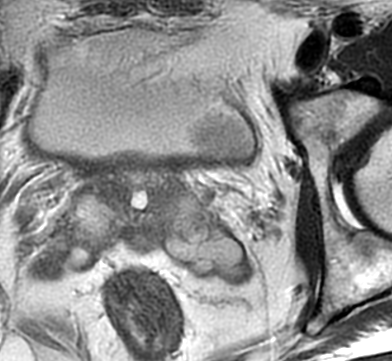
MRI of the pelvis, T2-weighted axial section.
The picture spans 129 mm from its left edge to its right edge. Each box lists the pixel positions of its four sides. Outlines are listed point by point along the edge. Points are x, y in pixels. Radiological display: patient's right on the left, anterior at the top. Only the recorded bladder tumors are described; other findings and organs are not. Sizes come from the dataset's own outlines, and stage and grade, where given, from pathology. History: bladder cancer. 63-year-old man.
The tumor is seen at box left=186, top=106, right=253, bottom=160.
There is a tumor to the patient's left of the midline, 2.3 x 1.8 cm on this image.
Recorded pathology: non-muscle-invasive, Ta.